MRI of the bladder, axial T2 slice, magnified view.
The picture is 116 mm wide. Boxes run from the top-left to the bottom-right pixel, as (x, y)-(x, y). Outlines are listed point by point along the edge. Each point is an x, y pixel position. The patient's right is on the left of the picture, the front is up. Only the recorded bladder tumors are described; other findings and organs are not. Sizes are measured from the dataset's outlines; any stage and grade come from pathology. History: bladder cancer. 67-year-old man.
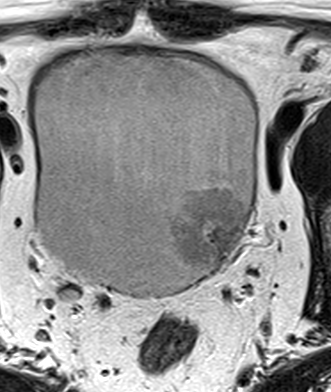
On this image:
- Bladder mass: box (160, 188)-(244, 267)
A bladder mass on the patient's left measures 30 x 27 mm in this plane.
Pathology: non-muscle-invasive bladder cancer, pTa, high grade.